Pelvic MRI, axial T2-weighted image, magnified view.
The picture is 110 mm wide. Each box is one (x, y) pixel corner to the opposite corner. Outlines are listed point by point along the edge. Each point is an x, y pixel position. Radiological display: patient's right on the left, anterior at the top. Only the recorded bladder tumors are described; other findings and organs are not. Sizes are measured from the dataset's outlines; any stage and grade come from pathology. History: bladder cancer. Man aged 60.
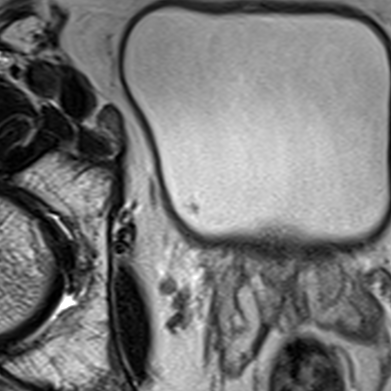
The tumor occupies box (185, 203) to (199, 215).
A tumor on the patient's right measures 5 x 4 mm in this plane. Its largest section is on another slice.